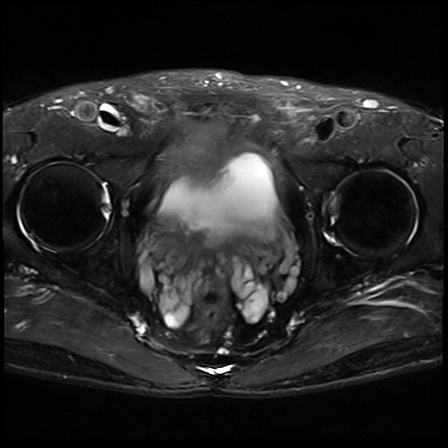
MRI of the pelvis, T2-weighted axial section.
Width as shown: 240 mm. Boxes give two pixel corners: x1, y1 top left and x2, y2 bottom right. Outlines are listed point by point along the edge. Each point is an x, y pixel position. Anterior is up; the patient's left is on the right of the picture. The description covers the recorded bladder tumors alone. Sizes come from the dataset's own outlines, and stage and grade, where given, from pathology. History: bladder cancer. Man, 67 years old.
A bladder mass on the patient's right measures 31 x 23 mm in this plane.
[{"name": "bladder mass", "at": "box x1=157 y1=216 x2=208 y2=255"}]
Pathology result: pTa, non-invasive papillary carcinoma; low grade.